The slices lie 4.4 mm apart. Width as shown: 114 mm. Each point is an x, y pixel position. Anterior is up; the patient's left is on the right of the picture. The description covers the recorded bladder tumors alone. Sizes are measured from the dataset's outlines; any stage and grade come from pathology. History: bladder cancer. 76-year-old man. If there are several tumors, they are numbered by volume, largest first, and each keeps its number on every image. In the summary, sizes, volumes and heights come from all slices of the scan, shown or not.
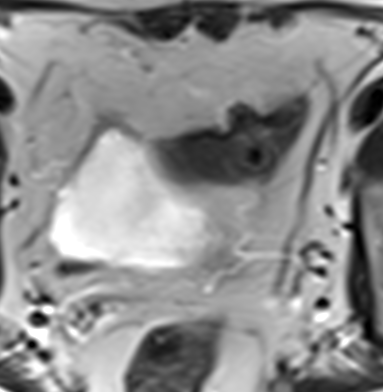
Pelvic MRI: 7 axial T2-weighted images, ordered from cranial to caudal.
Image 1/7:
This image lies above the recorded tumor.
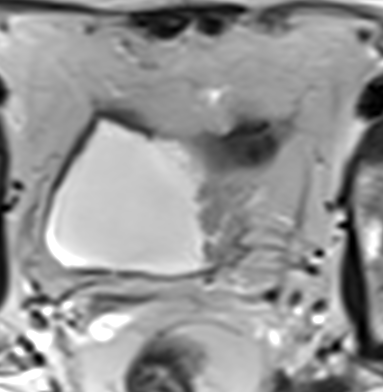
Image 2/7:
There is a bladder mass, 2.6 x 1.3 cm on this image. This slice lies above its largest section. Position: bladder mass (218, 222).
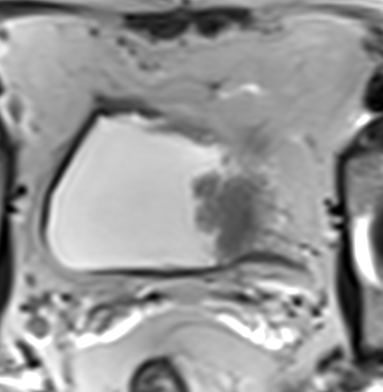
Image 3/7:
There is a bladder mass, 3.2 x 2.6 cm on this image. Position: bladder mass (226, 206).
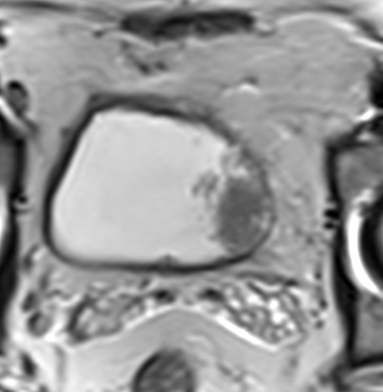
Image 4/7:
A bladder mass to the patient's left of the midline measures 3.4 x 2.4 cm in this plane. Position: bladder mass (234, 195).
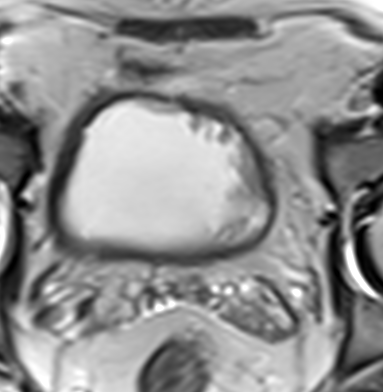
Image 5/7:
There is a bladder mass to the patient's left of the midline, 3.3 x 1.1 cm on this image. It is larger on other slices. Position: bladder mass (245, 164).
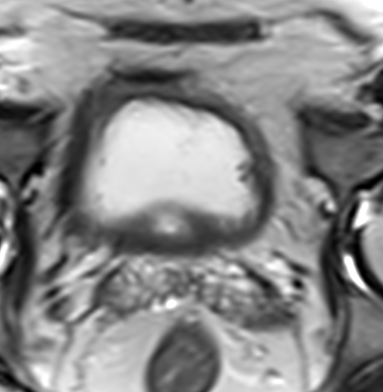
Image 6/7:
A bladder mass to the patient's left of the midline measures 1.1 x 0.7 cm in this plane. Its largest section is on another slice. Position: bladder mass (245, 164).
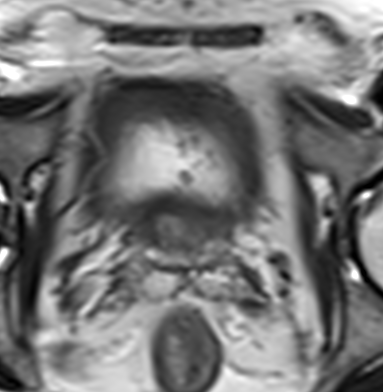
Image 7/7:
The slice passes just below the recorded tumor.
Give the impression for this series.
A single bladder tumor is recorded. The tumor: 3.4 x 2.4 x 2.2 cm on the patient's left, about 6 mL; largest cross-section at or near image 4. Recorded pathology: non-muscle-invasive, Ta.